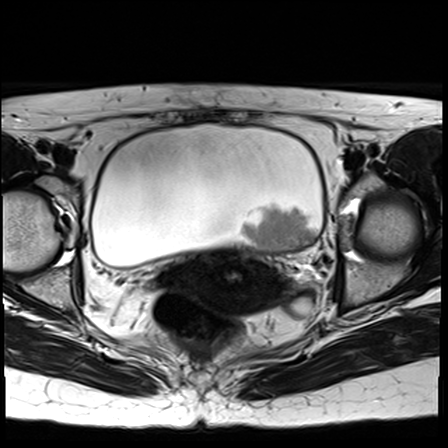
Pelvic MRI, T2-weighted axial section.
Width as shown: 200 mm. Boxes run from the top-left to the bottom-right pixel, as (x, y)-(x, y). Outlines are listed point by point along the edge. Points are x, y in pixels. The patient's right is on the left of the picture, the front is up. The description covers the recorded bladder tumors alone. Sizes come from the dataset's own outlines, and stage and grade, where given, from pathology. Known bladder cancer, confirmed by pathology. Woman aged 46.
A bladder mass is seen to the patient's left of the midline; it measures 3.6 x 2.6 cm on this slice.
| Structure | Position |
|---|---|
| bladder mass | box (239, 196)-(320, 251) |
On pathology this was non-muscle-invasive (Ta, non-invasive papillary carcinoma) and high grade.